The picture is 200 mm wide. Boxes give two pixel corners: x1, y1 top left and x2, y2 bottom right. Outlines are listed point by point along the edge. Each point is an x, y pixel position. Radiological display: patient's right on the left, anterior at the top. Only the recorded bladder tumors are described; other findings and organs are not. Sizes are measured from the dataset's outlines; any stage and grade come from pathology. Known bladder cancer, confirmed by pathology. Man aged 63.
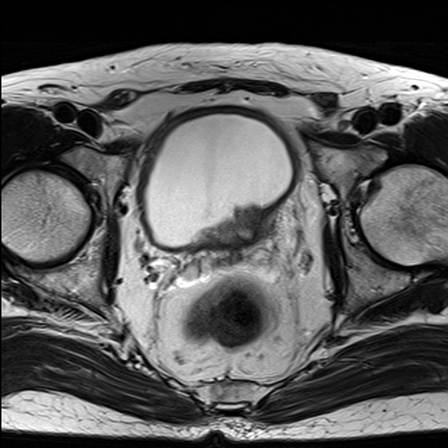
MRI of the bladder, axial T2 slice, full field of view.
A bladder mass is seen; it measures 37 x 20 mm on this slice. It is larger on other slices.
[{"name": "bladder mass", "at": "outline 234,203 242,206 251,203 263,205 261,212 263,228 262,238 251,242 238,244 191,242 192,234 202,231 207,226 216,224 227,216 231,217"}]